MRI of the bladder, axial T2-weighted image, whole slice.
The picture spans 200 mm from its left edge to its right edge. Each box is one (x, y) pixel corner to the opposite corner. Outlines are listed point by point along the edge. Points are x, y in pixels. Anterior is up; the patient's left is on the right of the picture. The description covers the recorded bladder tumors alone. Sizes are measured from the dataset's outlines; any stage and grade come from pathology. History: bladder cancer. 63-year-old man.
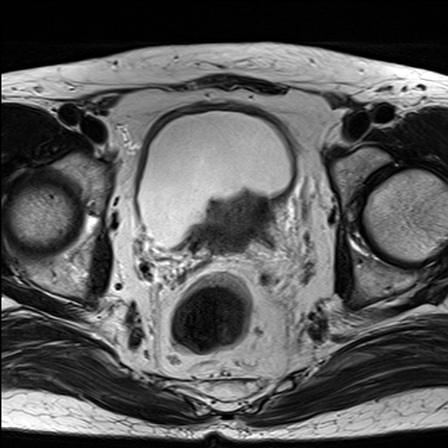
Findings: A mass measures 5.5 x 3.5 cm in this plane.
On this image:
- Mass: box (181, 186) to (286, 255)
On pathology this was muscle-invasive (T2, invading muscle) and high grade.